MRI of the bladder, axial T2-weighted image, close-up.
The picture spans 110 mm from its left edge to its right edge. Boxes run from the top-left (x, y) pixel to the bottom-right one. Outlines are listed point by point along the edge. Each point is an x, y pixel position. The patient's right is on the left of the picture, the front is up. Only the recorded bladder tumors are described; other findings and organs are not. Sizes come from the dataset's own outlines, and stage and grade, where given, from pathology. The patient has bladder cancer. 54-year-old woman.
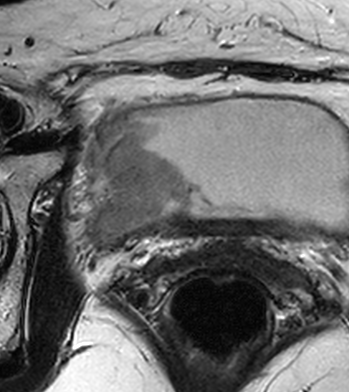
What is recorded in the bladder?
A mass to the patient's right of the midline measures 4.0 x 3.7 cm in this plane.
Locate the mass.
Outline 113,123 156,124 157,131 139,146 187,176 190,190 187,204 167,202 131,228 95,233 88,220 103,197 103,167 88,166 86,159 93,136.
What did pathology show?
Pathology result: pT2, invading muscle; high grade.